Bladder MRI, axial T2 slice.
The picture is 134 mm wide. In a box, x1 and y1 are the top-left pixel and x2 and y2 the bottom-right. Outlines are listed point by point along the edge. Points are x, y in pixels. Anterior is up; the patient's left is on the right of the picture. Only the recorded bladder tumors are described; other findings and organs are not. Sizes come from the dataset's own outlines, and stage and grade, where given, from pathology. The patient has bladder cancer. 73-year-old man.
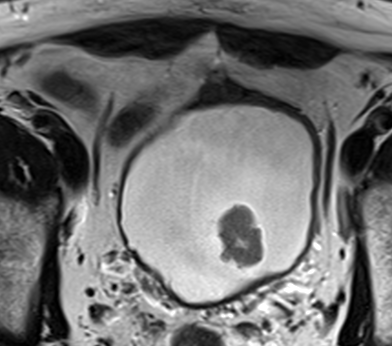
[{"name": "bladder tumor", "at": "box x1=217 y1=202 x2=265 y2=271"}]
There is a bladder tumor, 24 x 17 mm on this image. It is larger on other slices.